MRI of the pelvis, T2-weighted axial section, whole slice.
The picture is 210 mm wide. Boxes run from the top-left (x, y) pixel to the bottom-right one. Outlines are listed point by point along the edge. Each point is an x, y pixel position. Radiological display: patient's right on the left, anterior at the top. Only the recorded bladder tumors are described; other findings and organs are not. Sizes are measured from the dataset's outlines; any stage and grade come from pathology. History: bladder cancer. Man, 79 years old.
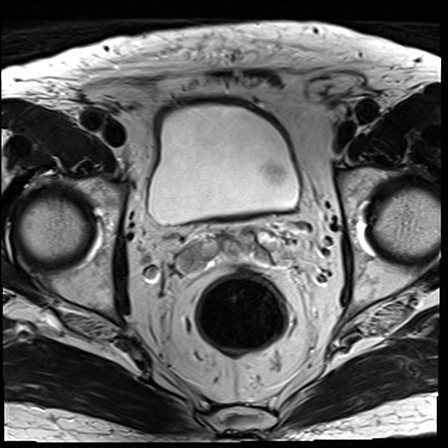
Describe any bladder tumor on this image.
There is a bladder mass to the patient's left of the midline, 16 x 13 mm on this image. Its largest section is on another slice.
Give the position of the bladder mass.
Outline 266,160 272,160 275,163 282,164 290,177 284,179 279,188 268,182 263,178 263,172 259,171.